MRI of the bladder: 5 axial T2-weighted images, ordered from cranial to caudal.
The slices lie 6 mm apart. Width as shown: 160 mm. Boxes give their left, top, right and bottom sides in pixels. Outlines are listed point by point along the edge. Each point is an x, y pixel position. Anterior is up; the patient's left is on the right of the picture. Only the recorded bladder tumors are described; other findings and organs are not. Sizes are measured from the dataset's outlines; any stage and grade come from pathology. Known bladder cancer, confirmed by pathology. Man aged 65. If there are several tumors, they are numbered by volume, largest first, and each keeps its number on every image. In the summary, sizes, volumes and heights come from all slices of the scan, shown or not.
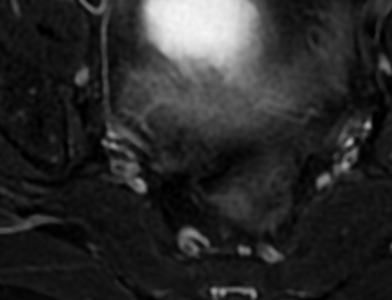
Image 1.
The slice passes just above the recorded tumor.
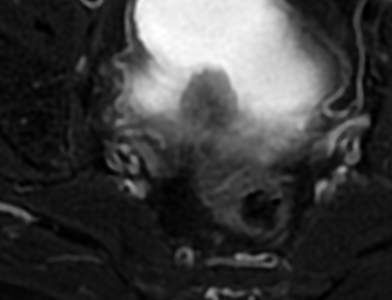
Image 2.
There is a bladder tumor, 62 x 36 mm on this image. Position: bladder tumor box left=153, top=67, right=304, bottom=158.
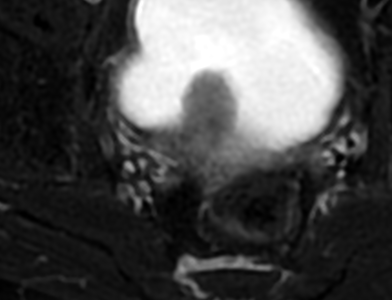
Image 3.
A bladder tumor is seen; it measures 56 x 47 mm on this slice. Position: bladder tumor outline (201, 72) (227, 81) (241, 135) (254, 146) (279, 152) (276, 168) (221, 186) (199, 186) (196, 165) (148, 135) (148, 126) (185, 115) (185, 88).
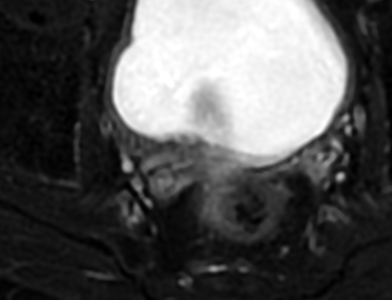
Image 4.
A bladder tumor measures 31 x 20 mm in this plane. This slice lies below its largest section. Position: bladder tumor box left=188, top=80, right=232, bottom=145.
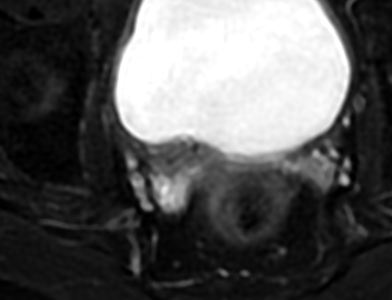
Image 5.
The slice passes just below the recorded tumor.
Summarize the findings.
There is one recorded bladder tumor. The tumor: 62 x 36 x 18 mm, about 17 mL; largest cross-section at or near image 2. Pathology result: pT2, invading muscle; high grade.